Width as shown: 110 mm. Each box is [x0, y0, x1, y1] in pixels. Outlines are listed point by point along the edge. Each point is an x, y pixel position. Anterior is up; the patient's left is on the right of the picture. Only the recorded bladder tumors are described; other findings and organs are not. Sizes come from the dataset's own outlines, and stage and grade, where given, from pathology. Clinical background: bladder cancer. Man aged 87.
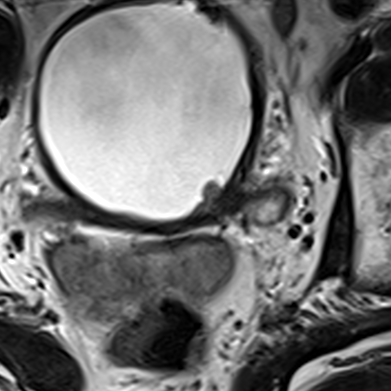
MRI of the bladder, axial T2-weighted image, magnified view.
Findings: There is a mass, 13 x 7 mm on this image.
Positions:
- Mass: box [189, 180, 222, 215]
Pathology result: pT1, invading subepithelial connective tissue; high grade.